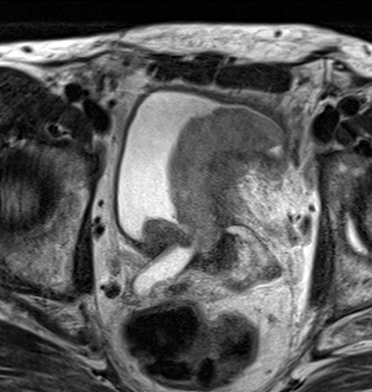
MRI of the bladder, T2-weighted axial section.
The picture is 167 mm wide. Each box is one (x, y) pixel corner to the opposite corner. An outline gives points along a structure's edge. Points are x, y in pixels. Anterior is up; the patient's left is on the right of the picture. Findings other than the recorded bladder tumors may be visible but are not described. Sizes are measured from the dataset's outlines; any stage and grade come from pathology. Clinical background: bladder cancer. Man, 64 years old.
There is a bladder mass, 67 x 48 mm on this image.
The bladder mass occupies box (163, 107) to (286, 251).
On pathology this was muscle-invasive (T3, invading perivesical tissue) and high grade.